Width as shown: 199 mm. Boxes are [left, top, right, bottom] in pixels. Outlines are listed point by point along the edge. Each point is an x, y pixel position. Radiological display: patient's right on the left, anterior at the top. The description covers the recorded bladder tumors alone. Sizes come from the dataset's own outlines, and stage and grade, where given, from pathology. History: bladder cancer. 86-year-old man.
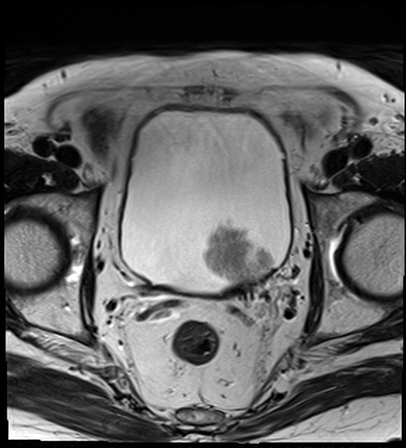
Pelvic MRI, axial T2 slice.
A tumor to the patient's left of the midline measures 3.8 x 3.2 cm in this plane.
[{"name": "tumor", "at": "box [202, 218, 276, 285]"}]
On pathology this was non-muscle-invasive (T1, invading subepithelial connective tissue) and high grade.